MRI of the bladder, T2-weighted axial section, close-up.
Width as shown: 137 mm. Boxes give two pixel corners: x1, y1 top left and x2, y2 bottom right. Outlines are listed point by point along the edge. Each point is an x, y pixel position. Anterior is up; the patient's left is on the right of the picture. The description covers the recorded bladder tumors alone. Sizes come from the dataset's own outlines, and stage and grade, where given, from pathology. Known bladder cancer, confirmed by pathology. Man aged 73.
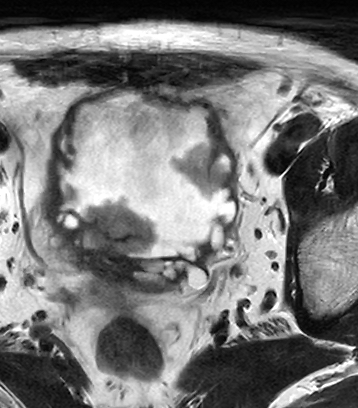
Two tumor areas are recorded; sizes are in this plane. Area 1: 3.0 x 2.3 cm. Area 2: 2.4 x 2.2 cm to the patient's left of the midline.
Tumor area 1: outline 114,196 125,197 136,214 149,217 159,226 159,236 151,248 134,253 103,251 84,243 86,209.
Tumor area 2 occupies outline 196,140 206,142 214,152 214,159 229,169 226,183 214,190 210,200 203,199 191,182 174,171 170,164 171,156 180,154.
Pathology, the same for each: non-muscle-invasive, pTa, high grade.